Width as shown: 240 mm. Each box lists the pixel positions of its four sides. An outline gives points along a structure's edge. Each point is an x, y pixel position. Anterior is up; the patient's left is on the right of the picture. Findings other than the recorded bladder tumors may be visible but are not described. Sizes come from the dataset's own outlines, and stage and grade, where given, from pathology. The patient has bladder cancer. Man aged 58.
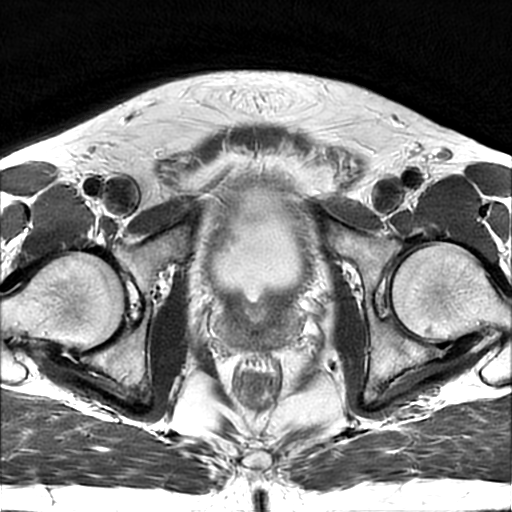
Pelvic MRI, axial T2-weighted image.
There is a bladder mass, 18 x 12 mm on this image. This slice lies below its largest section.
The bladder mass lies at outline (225, 226) (238, 230) (242, 234) (242, 240) (231, 250) (209, 252) (217, 235).